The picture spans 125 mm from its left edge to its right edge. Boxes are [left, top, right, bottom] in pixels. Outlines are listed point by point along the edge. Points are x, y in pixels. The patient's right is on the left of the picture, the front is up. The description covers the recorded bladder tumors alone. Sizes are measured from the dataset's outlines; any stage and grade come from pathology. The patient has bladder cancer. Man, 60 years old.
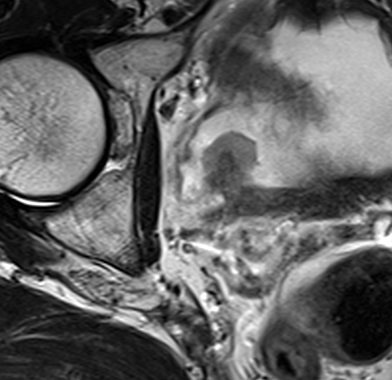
Bladder MRI, axial T2-weighted image.
A bladder mass to the patient's right of the midline measures 24 x 20 mm in this plane.
The bladder mass lies at outline 225,132 242,132 256,140 260,160 248,170 258,185 231,203 223,193 211,193 203,181 203,152.
Pathology: non-muscle-invasive bladder cancer, pT1, high grade.